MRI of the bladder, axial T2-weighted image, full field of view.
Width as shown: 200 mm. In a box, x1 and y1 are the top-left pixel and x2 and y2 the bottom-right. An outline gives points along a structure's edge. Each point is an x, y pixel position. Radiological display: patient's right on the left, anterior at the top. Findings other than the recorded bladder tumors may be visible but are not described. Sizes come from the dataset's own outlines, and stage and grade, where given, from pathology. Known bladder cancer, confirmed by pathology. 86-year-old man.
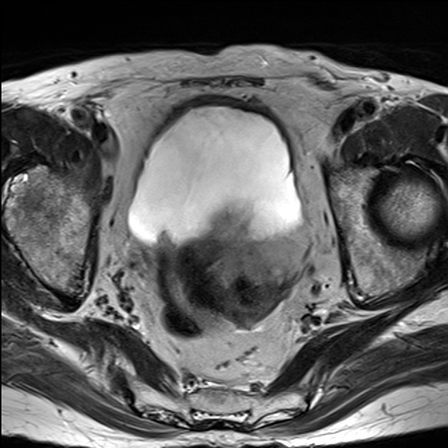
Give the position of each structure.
The mass is seen at box x1=157 y1=230 x2=174 y2=248.
There is a mass to the patient's right of the midline, 1.1 x 0.7 cm on this image.
Pathology: non-muscle-invasive bladder cancer, pT1, high grade.